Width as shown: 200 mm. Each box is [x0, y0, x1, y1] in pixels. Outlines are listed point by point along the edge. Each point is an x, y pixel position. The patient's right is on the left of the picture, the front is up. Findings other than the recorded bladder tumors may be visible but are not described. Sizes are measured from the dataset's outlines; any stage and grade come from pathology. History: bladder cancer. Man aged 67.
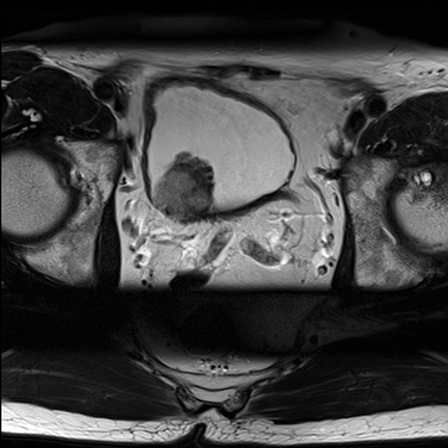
Pelvic MRI, axial T2 slice.
A bladder mass is seen to the patient's right of the midline; it measures 3.3 x 2.9 cm on this slice.
The bladder mass is seen at box [154, 148, 212, 220].
Pathology: non-muscle-invasive bladder cancer, pTa, low grade.